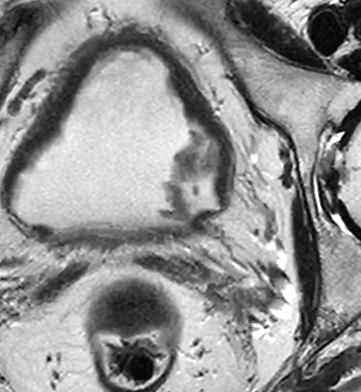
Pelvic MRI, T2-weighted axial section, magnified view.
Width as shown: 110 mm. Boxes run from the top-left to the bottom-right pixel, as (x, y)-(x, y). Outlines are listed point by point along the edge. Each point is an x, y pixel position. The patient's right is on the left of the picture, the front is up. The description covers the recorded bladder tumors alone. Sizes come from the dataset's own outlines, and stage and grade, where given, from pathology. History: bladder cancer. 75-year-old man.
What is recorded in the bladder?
A mass is seen on the patient's left; it measures 3.0 x 1.5 cm on this slice.
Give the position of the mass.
Outline (187, 125) (202, 128) (218, 144) (218, 163) (196, 183) (189, 180) (177, 183) (177, 198) (192, 215) (192, 221) (168, 219) (159, 214) (167, 204) (157, 194) (157, 188) (167, 180) (168, 166) (187, 141).
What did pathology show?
Pathology: muscle-invasive bladder cancer, pT2, high grade.